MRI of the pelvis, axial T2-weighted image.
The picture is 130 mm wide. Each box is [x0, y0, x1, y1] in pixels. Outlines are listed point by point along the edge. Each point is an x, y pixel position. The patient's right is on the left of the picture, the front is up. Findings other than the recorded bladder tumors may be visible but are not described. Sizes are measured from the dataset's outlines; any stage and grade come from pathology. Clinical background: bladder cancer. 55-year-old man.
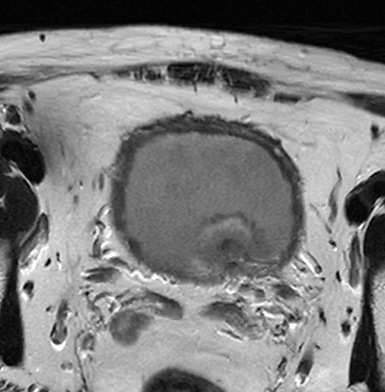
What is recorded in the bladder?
A bladder mass is seen; it measures 28 x 23 mm on this slice.
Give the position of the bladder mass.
Box [190, 210, 272, 272].
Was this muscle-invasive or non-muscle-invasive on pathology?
On pathology this was non-muscle-invasive (Ta, non-invasive papillary carcinoma) and high grade.